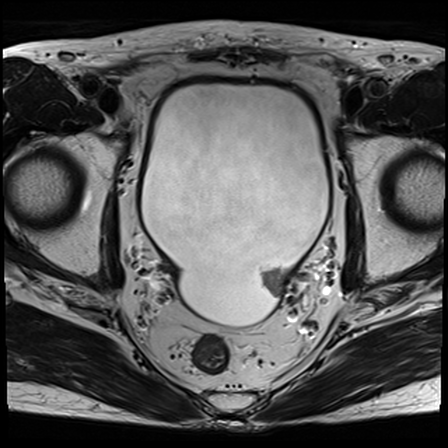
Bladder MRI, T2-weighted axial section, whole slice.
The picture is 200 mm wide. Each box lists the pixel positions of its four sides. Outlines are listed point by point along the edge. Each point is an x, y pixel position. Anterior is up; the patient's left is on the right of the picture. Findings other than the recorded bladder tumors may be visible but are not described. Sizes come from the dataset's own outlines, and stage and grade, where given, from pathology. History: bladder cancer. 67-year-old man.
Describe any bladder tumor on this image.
A tumor on the patient's left measures 15 x 13 mm in this plane.
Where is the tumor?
Outline (279, 265) (289, 270) (282, 284) (280, 297) (276, 297) (266, 286) (262, 287) (261, 272) (266, 269) (275, 269).
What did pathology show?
Pathology result: pTa, non-invasive papillary carcinoma; low grade.